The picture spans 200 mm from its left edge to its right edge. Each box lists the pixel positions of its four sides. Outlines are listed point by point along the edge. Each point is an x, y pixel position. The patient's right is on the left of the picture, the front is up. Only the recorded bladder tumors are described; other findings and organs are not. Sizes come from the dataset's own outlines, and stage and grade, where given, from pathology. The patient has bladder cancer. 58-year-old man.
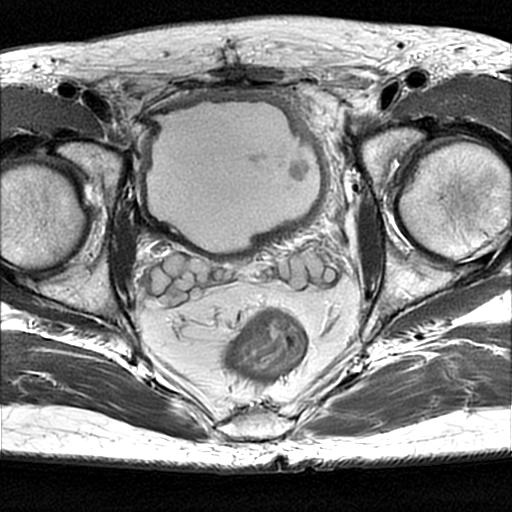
MRI of the pelvis, axial T2 slice, full field of view.
A mass to the patient's left of the midline measures 1.1 x 1.0 cm in this plane. It is larger on other slices.
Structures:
- Mass: box left=288, top=159, right=311, bottom=182